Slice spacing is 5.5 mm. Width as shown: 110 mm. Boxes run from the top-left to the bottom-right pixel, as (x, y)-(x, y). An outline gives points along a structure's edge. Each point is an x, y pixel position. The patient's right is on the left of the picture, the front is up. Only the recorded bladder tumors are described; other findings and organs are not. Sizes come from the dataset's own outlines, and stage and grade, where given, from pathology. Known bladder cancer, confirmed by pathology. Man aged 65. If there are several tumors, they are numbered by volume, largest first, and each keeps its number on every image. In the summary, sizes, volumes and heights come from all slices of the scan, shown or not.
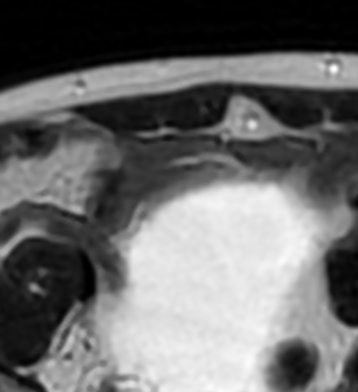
MRI of the bladder: 8 axial T2-weighted images, ordered from superior to inferior.
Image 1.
The slice passes just above the recorded tumor.
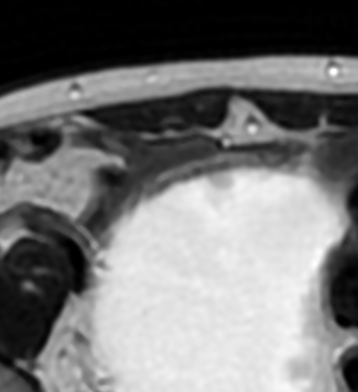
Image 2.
A mass is seen; it measures 9 x 6 mm on this slice. It is larger on other slices. Position: mass box (207, 169)-(234, 186).
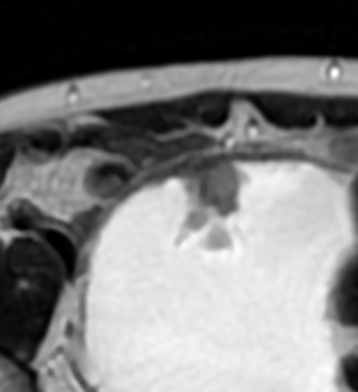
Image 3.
Three tumor areas are recorded; sizes are in this plane. Tumor (largest area) at box (187, 160)-(248, 211): 1.9 x 1.6 cm, larger on other slices. Tumor (smaller area) at outline (194, 210) (206, 210) (201, 226) (190, 226) (185, 238) (181, 242) (176, 242) (178, 229): 1.4 x 0.6 cm to the patient's right of the midline. Tumor (smaller area) at box (205, 223)-(234, 248): 9 x 8 mm.
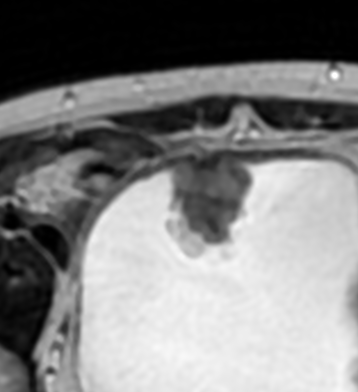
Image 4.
There is a mass, 3.5 x 2.8 cm on this image. Position: mass box (166, 150)-(252, 257).
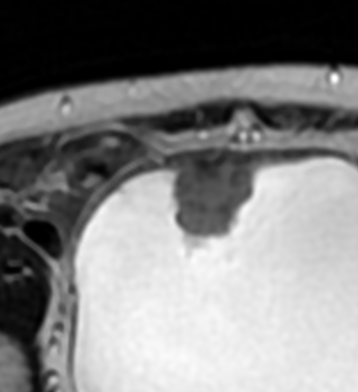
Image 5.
There is a mass, 3.7 x 2.6 cm on this image. Position: mass box (173, 153)-(254, 254).
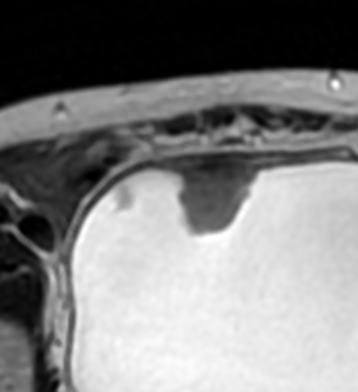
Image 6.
A mass measures 3.2 x 2.2 cm in this plane. Position: mass box (180, 160)-(270, 234).
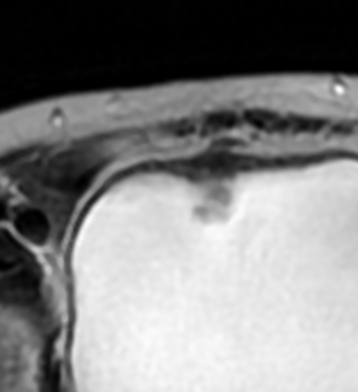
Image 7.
A mass is seen; it measures 1.6 x 1.4 cm on this slice. This slice lies below its largest section. Position: mass box (189, 178)-(232, 225).
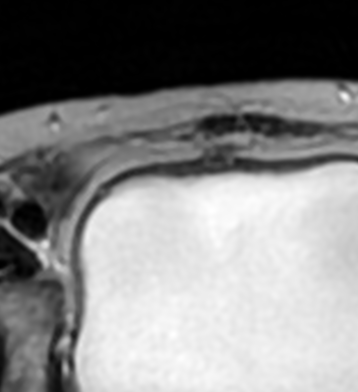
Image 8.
The slice passes just below the recorded tumor.
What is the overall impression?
- There is one recorded bladder tumor.
- The tumor: 3.5 x 2.8 x 3.3 cm, about 10 mL; largest cross-section at or near image 4.
- Pathology: muscle-invasive bladder cancer, pT2, low grade.